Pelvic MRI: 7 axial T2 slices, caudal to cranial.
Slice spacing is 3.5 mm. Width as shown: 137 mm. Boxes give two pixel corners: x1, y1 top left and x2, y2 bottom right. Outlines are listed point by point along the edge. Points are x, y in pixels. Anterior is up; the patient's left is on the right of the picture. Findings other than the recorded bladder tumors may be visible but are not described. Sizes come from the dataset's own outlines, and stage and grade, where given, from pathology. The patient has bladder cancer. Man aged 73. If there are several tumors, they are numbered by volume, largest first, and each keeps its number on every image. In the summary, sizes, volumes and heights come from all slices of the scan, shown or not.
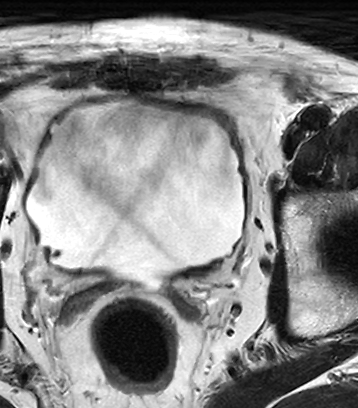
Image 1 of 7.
The slice passes just below the recorded tumors.
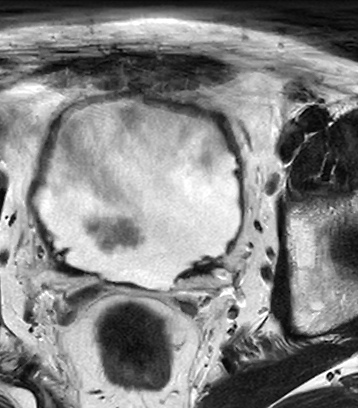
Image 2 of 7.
Tumor 1 at box x1=81 y1=215 x2=146 y2=257: 27 x 18 mm.
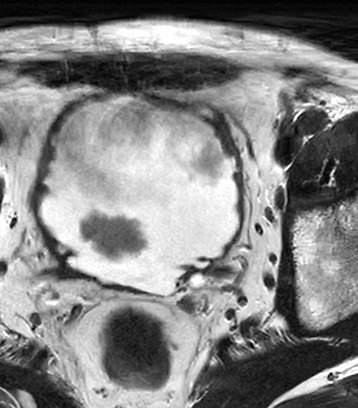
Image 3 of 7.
Two tumor areas are recorded; sizes are in this plane. Tumor 1 at box x1=77 y1=208 x2=148 y2=263: 29 x 20 mm. Tumor 2 at box x1=185 y1=139 x2=226 y2=186: 19 x 15 mm to the patient's left of the midline.
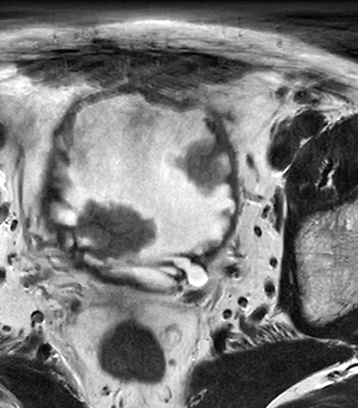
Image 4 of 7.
Two tumor areas are recorded; sizes are in this plane. Tumor 1 at box x1=74 y1=198 x2=158 y2=257: 33 x 23 mm. Tumor 2 at box x1=166 y1=135 x2=228 y2=197: 25 x 24 mm to the patient's left of the midline.
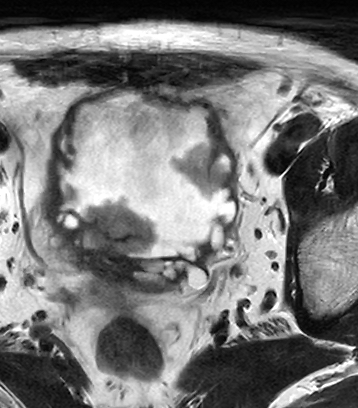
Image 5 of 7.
Two tumor areas are recorded; sizes are in this plane. Tumor 1 at box x1=83 y1=196 x2=160 y2=253: 30 x 23 mm. Tumor 2 at box x1=170 y1=140 x2=229 y2=200: 24 x 22 mm to the patient's left of the midline.
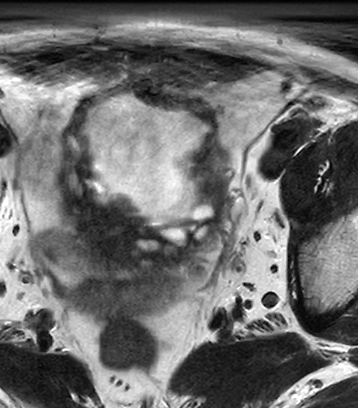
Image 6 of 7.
Tumor 1 at box x1=102 y1=191 x2=139 y2=215: 15 x 10 mm, above its largest section.
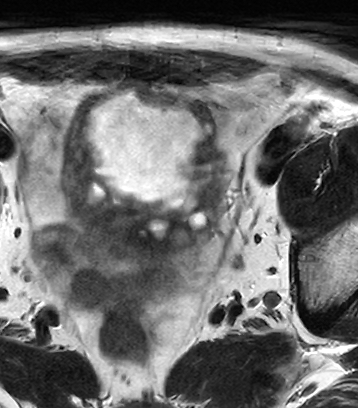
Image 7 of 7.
This image lies above the recorded tumors.
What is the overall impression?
- There are two recorded bladder tumors.
- Tumor 1: 33 x 23 x 17 mm, about 6 mL; largest cross-section at or near image 4.
- Tumor 2: 25 x 24 mm to the patient's left of the midline, about 3 mL; largest cross-section at or near image 4.
- Each is recorded as non-muscle-invasive (pTa), high grade.